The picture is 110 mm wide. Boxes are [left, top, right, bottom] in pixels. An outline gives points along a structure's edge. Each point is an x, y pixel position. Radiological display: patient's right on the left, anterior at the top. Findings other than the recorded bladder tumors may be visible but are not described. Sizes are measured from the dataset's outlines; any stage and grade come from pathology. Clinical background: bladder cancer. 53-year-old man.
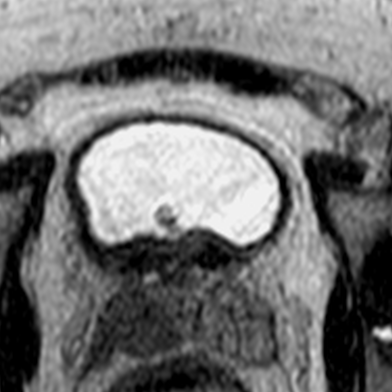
Pelvic MRI, T2-weighted axial section, cropped.
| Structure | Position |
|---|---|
| tumor | box [152, 205, 181, 237] |
A tumor measures 1.1 x 0.7 cm in this plane.
Pathology recorded a low-grade, non-muscle-invasive tumor (pTa).